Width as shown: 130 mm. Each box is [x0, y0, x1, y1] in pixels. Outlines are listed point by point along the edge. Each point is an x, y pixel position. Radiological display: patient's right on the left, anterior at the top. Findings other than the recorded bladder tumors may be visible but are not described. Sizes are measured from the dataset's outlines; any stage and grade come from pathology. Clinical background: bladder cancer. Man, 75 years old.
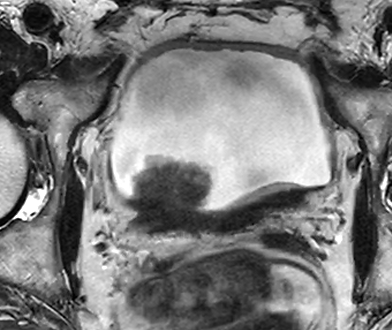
Bladder MRI, T2-weighted axial section, close-up.
There is a mass, 28 x 21 mm on this image.
The mass lies at box [129, 156, 210, 209].
On pathology this was muscle-invasive (T3, invading perivesical tissue) and high grade.